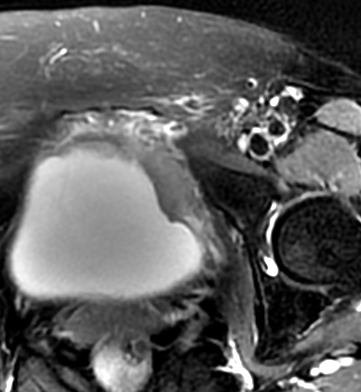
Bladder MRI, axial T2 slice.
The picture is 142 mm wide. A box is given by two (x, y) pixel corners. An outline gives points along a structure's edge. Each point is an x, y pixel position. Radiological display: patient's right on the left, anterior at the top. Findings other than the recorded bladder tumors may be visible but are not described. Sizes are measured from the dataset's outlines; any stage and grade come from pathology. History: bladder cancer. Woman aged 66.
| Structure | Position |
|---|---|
| bladder mass | outline (124, 138) (135, 138) (165, 152) (179, 167) (181, 176) (197, 188) (195, 211) (177, 211) (168, 220) (156, 204) (145, 174) (127, 156) (109, 160) (81, 147) (108, 145) (111, 149) (122, 149) |
A bladder mass is seen mainly to the patient's left of the midline; it measures 5.3 x 2.3 cm on this slice.
Pathology: muscle-invasive bladder cancer, pT2, high grade.